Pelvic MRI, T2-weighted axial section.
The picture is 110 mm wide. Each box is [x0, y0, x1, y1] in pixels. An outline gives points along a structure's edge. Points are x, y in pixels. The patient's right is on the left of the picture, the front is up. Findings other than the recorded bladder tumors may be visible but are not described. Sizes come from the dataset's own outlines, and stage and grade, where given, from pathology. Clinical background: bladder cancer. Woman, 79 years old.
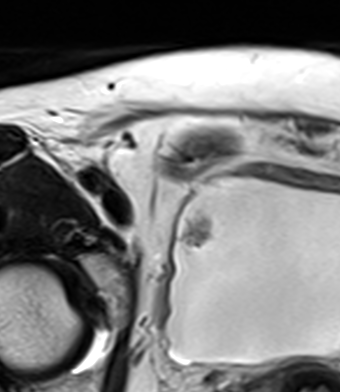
There is a mass on the patient's right, 13 x 10 mm on this image. Its largest section is on another slice.
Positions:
- Mass: box [177, 216, 213, 248]